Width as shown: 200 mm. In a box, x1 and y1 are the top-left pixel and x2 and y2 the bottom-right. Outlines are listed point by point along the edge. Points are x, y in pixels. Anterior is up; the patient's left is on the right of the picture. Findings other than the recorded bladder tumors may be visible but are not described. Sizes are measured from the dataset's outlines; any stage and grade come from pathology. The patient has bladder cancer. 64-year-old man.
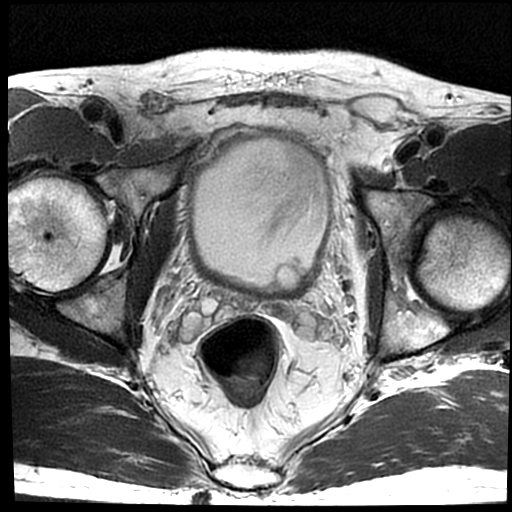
Pelvic MRI, T2-weighted axial section.
Structures:
- Tumor: outline 226,275 238,275 259,286 268,286 275,281 286,292 271,295 248,293 227,280 224,277
There is a tumor, 2.5 x 0.8 cm on this image.
Pathology recorded a high-grade, muscle-invasive tumor (pT2).